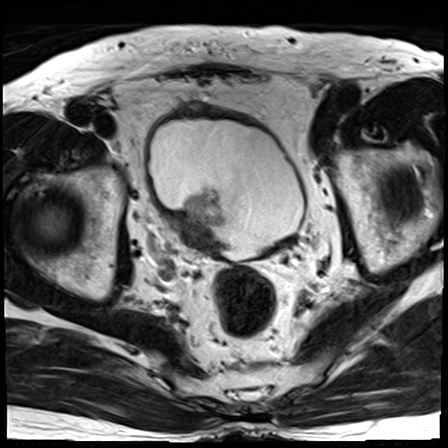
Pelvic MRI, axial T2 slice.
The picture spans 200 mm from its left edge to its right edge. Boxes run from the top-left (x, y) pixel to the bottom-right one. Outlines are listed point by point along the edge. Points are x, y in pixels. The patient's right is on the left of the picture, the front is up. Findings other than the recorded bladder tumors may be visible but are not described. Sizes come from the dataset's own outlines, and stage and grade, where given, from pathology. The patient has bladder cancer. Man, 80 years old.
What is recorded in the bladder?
A tumor is seen; it measures 21 x 18 mm on this slice.
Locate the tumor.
Outline 205,186 214,188 219,195 216,202 220,206 220,212 224,217 223,224 196,221 186,213 184,207 184,203 191,192 196,192.
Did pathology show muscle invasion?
On pathology this was muscle-invasive (T2, invading muscle) and high grade.